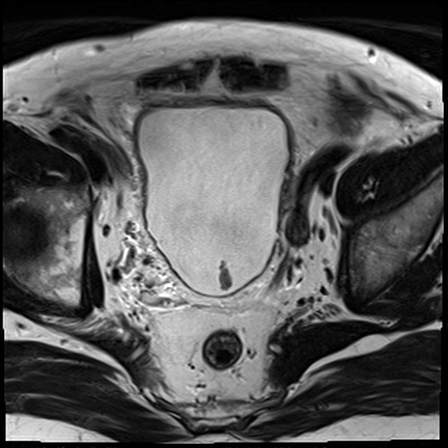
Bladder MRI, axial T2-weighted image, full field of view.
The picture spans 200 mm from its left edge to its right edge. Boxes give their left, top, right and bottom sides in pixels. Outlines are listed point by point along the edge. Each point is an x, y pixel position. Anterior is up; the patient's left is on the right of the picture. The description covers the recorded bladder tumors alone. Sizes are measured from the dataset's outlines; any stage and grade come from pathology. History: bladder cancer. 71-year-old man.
A bladder mass is seen; it measures 1.4 x 0.6 cm on this slice. This slice lies above its largest section.
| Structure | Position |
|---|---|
| bladder mass | box left=218, top=259, right=231, bottom=290 |